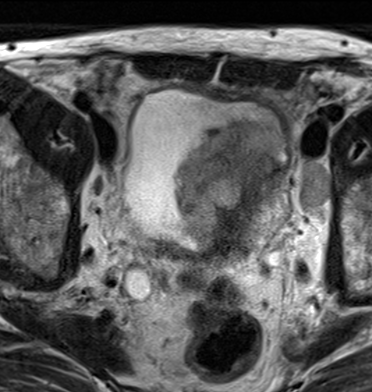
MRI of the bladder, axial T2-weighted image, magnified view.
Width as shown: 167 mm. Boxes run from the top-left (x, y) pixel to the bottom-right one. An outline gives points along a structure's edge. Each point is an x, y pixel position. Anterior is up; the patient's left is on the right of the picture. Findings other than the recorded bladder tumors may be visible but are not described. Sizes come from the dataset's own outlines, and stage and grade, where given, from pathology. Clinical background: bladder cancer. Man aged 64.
There is a bladder tumor, 6.5 x 4.6 cm on this image.
[{"name": "bladder tumor", "at": "outline 236,119 265,121 279,130 288,174 249,220 213,247 199,248 174,212 174,173 206,131"}]
On pathology this was muscle-invasive (T3, invading perivesical tissue) and high grade.